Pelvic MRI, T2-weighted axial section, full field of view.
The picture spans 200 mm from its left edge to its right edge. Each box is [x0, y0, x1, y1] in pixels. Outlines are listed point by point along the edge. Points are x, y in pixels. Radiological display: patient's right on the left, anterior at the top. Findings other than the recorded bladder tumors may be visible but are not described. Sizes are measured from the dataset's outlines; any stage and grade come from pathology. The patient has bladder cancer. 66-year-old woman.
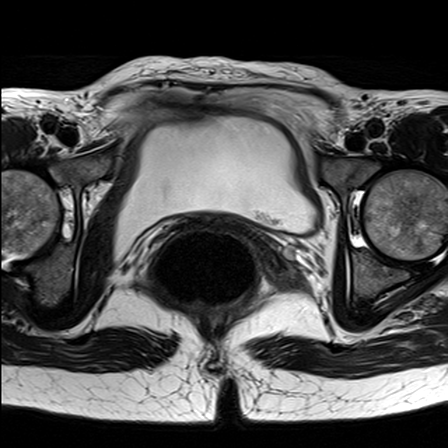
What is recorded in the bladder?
A bladder mass is seen on the patient's left; it measures 1.7 x 0.7 cm on this slice.
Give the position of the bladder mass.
Box [249, 210, 283, 227].
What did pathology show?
Recorded pathology: non-muscle-invasive, Ta.